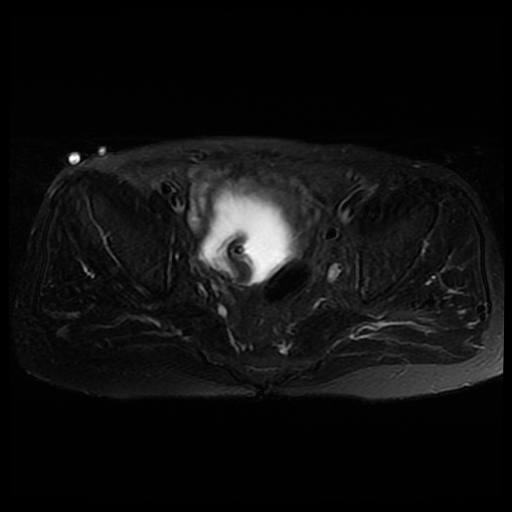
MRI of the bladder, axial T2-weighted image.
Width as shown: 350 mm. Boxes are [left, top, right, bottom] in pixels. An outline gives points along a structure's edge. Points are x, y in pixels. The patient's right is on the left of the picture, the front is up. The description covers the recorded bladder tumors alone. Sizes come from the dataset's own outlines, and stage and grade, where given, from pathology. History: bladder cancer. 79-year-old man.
There are two recorded tumor areas on this image, sized in this plane. Area 1: 36 x 20 mm. Area 2: 9 x 3 mm.
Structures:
- Tumor area 1: box [222, 233, 253, 284]
- Tumor area 2: outline 226,239 225,244 218,249 219,246
Pathology: muscle-invasive bladder cancer, pT2, low grade.